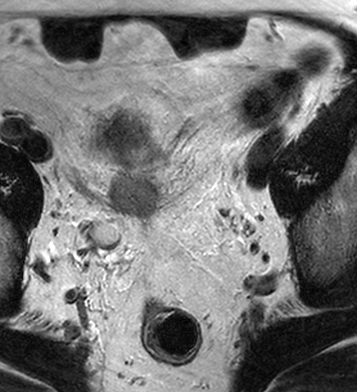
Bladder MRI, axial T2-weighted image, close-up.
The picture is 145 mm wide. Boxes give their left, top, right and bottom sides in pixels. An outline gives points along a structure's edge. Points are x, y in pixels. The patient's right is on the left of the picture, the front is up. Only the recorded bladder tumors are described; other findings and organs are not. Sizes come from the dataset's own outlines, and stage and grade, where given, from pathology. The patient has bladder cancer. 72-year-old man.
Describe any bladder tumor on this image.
There is a mass, 2.4 x 1.9 cm on this image. Its largest section is on another slice.
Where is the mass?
Box left=108, top=173, right=158, bottom=219.